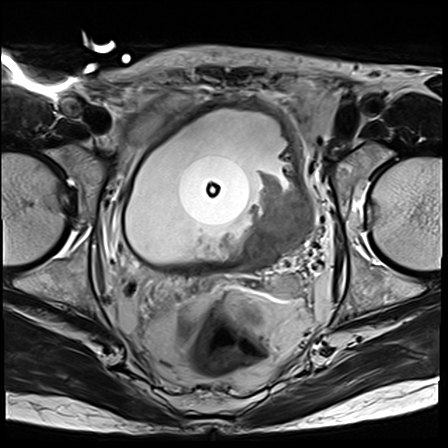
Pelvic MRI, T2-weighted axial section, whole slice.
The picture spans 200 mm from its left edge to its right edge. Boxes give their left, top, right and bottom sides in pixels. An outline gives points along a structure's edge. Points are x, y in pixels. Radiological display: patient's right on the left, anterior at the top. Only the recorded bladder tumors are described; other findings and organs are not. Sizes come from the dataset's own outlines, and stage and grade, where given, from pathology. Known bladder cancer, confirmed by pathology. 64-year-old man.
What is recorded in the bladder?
There is a bladder tumor mainly to the patient's left of the midline, 60 x 40 mm on this image. This slice lies below its largest section.
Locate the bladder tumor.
Outline (256, 170) (276, 172) (284, 186) (287, 178) (304, 185) (315, 212) (312, 234) (268, 268) (233, 269) (196, 261) (193, 252) (196, 231) (219, 235) (231, 230) (237, 234) (247, 224) (248, 210) (258, 198) (259, 182) (254, 174).